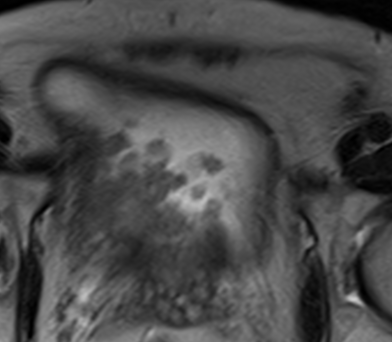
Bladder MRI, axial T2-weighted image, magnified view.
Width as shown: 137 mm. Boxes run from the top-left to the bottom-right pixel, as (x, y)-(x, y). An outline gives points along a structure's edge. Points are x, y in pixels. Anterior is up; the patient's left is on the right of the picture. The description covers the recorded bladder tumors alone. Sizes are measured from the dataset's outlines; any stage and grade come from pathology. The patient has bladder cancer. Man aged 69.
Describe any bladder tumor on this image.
There is a bladder mass, 56 x 47 mm on this image.
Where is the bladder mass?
Outline (120, 132) (130, 132) (132, 141) (167, 141) (167, 169) (187, 169) (199, 155) (215, 155) (224, 164) (203, 176) (203, 196) (222, 201) (208, 238) (192, 245) (139, 245) (81, 231) (95, 203) (100, 160).
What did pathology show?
Pathology recorded a high-grade, non-muscle-invasive tumor (pT1).